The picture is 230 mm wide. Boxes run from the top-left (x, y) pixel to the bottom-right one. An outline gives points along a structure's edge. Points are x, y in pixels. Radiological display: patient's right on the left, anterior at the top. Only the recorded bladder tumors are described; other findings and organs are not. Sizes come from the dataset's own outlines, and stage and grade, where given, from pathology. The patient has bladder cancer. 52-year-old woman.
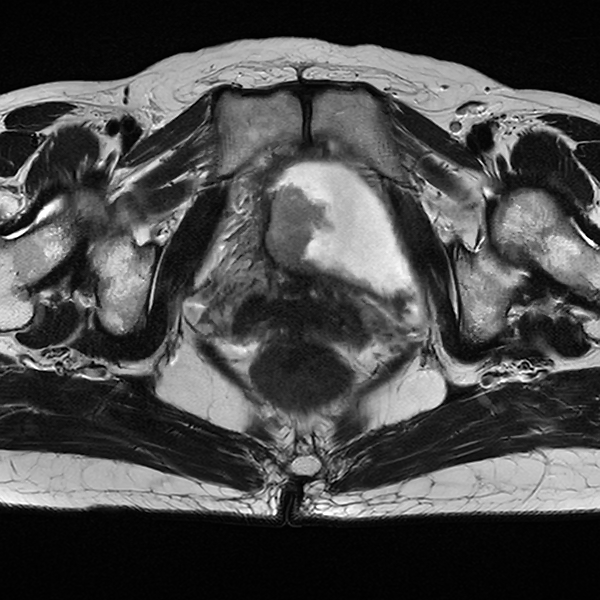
Pelvic MRI, T2-weighted axial section, full field of view.
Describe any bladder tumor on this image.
A bladder tumor measures 37 x 30 mm in this plane. This slice lies below its largest section.
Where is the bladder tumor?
Outline 280,183 313,190 326,200 334,227 328,232 314,232 305,249 305,256 319,266 316,272 285,272 266,253 264,237 270,198.